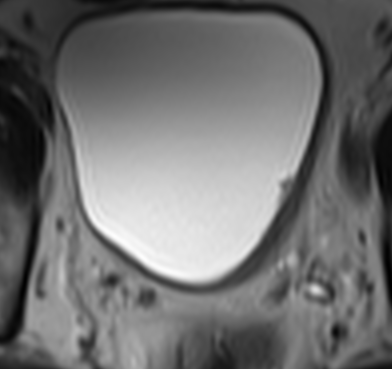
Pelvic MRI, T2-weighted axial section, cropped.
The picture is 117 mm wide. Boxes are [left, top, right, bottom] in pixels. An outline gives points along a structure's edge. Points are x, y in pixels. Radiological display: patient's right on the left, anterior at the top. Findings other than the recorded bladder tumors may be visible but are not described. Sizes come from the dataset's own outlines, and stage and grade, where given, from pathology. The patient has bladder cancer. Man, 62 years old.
A bladder tumor is seen on the patient's left; it measures 10 x 5 mm on this slice. This slice lies above its largest section.
Bladder tumor: box [275, 175, 294, 202].